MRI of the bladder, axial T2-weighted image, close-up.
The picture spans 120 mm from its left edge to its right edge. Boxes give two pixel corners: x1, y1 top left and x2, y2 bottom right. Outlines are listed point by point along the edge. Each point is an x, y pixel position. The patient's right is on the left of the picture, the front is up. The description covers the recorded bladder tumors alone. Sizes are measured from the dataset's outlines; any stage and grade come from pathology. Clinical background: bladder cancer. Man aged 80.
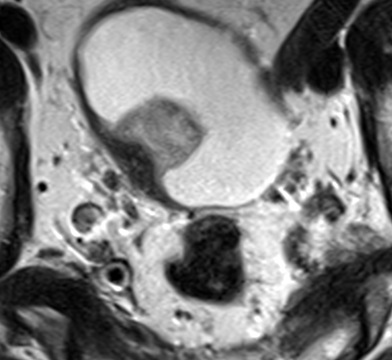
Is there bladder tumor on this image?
A bladder tumor is seen; it measures 28 x 26 mm on this slice.
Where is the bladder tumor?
Box x1=113 y1=94 x2=202 y2=179.
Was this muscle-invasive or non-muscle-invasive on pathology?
Pathology recorded a high-grade, muscle-invasive tumor (pT2).